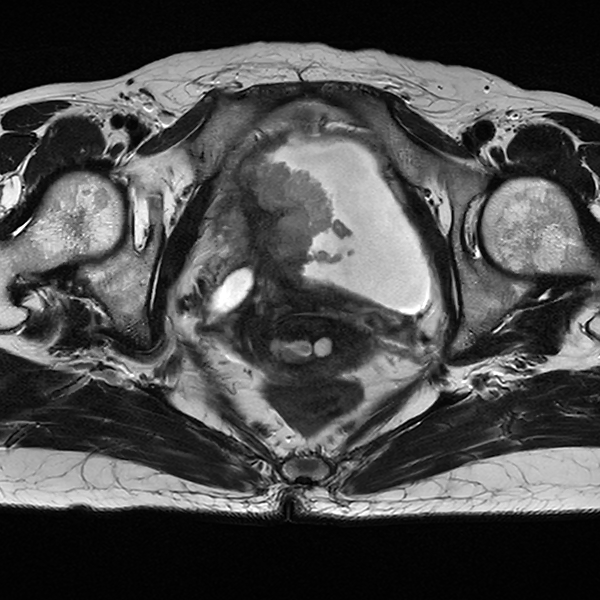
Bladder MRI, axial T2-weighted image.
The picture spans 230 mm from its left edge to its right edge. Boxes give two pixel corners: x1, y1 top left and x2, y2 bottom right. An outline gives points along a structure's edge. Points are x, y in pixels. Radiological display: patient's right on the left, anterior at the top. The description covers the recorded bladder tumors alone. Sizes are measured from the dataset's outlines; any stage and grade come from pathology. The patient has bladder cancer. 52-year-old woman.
A bladder tumor is seen; it measures 58 x 50 mm on this slice.
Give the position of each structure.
The bladder tumor is seen at outline 243,162 286,163 309,175 325,191 329,210 352,227 348,237 326,235 313,246 348,255 308,264 293,283 262,281 255,265 209,274 218,253 212,223 219,196 232,168.
Pathology result: pT2, invading muscle; high grade.